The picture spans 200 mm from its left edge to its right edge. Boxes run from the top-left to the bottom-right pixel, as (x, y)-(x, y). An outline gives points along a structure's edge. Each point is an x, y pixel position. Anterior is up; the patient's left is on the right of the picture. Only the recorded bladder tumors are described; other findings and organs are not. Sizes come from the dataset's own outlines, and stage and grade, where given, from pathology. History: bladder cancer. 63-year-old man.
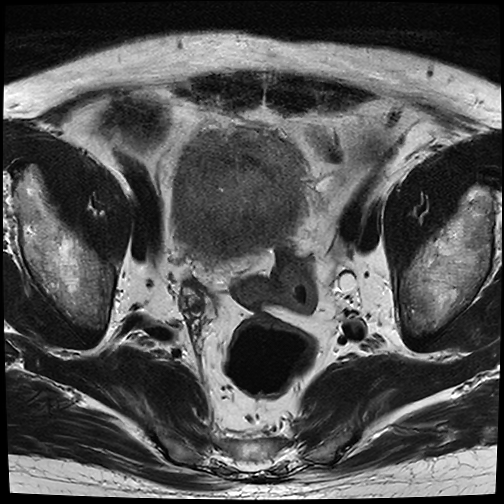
Bladder MRI, axial T2 slice, whole slice.
There is a bladder mass, 62 x 55 mm on this image.
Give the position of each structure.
Bladder mass: outline (220, 125) (272, 127) (307, 166) (303, 208) (290, 236) (237, 258) (192, 252) (167, 234) (179, 159) (199, 131).
Pathology result: pT2, invading muscle; high grade.